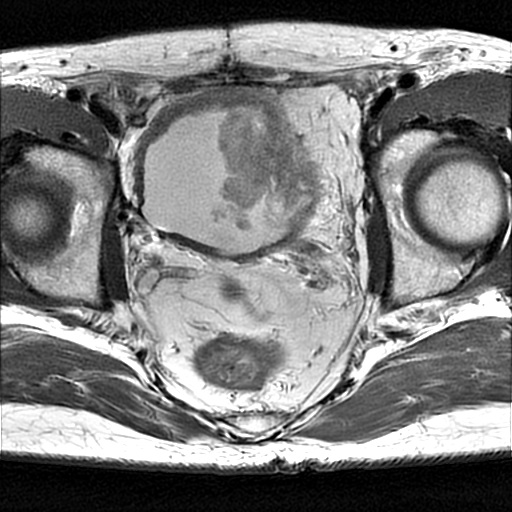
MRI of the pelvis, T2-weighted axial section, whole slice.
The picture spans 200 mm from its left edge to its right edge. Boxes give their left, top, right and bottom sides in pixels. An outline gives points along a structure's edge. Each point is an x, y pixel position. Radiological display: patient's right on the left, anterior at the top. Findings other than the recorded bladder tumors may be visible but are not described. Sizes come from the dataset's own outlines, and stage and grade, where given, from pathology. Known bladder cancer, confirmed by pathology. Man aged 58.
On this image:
- Bladder mass: box left=211, top=109, right=313, bottom=228
A bladder mass measures 5.0 x 4.2 cm in this plane.
Pathology result: pT2, invading muscle; high grade.